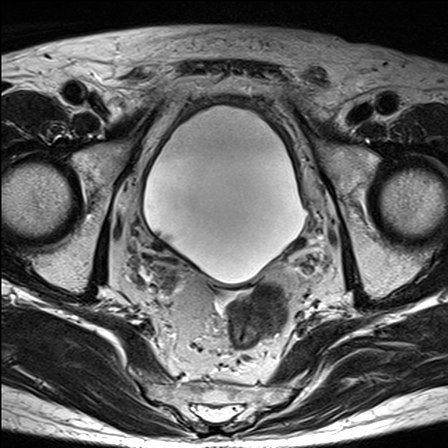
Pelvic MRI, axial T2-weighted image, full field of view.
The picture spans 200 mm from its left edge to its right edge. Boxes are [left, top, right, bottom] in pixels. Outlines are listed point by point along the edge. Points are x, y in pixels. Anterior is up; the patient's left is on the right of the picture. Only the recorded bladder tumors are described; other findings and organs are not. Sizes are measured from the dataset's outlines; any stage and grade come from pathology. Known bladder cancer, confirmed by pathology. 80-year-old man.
A tumor is seen to the patient's right of the midline; it measures 9 x 4 mm on this slice. This slice lies below its largest section.
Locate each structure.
The tumor occupies outline 160,230 165,231 171,235 172,240 171,244 161,235 160,237 156,234.